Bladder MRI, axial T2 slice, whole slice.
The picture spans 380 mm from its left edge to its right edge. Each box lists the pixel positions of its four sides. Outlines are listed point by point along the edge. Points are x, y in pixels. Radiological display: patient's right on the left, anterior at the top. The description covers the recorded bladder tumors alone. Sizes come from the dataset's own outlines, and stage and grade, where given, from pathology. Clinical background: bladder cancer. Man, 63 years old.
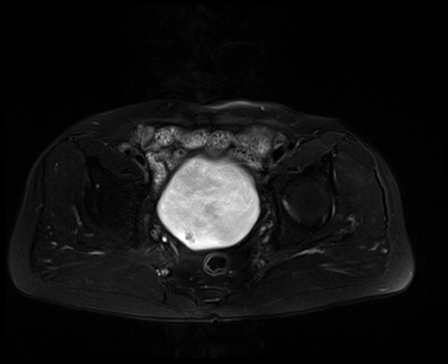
A tumor to the patient's right of the midline measures 12 x 7 mm in this plane. This slice lies above its largest section.
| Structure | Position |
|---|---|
| tumor | box left=183, top=231, right=194, bottom=243 |